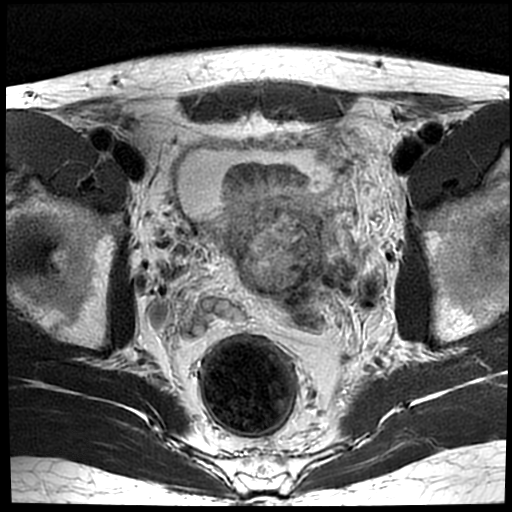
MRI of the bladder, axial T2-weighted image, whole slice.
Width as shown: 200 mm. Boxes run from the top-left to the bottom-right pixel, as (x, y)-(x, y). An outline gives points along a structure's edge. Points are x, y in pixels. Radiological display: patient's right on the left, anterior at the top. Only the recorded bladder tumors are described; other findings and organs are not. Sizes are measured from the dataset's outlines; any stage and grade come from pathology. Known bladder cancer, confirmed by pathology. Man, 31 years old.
Positions:
- Bladder tumor: outline (233, 163) (294, 166) (312, 177) (314, 191) (324, 193) (325, 260) (302, 288) (277, 294) (250, 284) (236, 260) (196, 224)
There is a bladder tumor, 5.6 x 5.0 cm on this image.
Recorded pathology: muscle-invasive, T4.